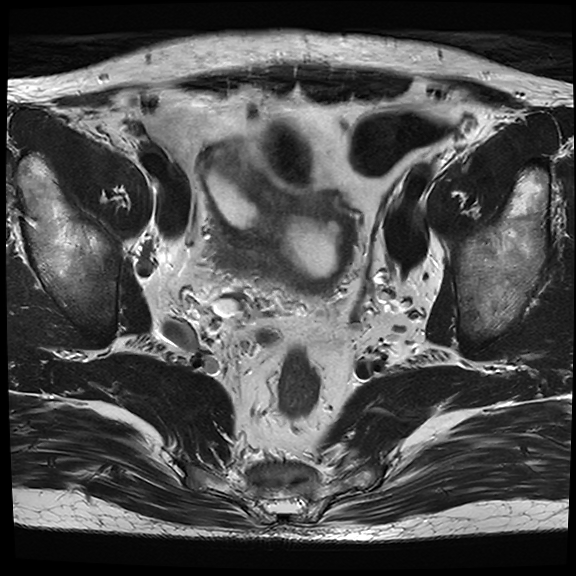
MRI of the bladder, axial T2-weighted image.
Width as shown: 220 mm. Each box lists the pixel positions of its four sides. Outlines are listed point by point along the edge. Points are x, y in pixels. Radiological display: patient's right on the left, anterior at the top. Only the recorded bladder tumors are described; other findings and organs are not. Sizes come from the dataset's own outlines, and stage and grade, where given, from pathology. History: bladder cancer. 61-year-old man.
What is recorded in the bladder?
There is a mass on the patient's right, 3.7 x 1.9 cm on this image. It is larger on other slices.
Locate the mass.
Outline (209, 210) (221, 214) (232, 228) (269, 244) (277, 257) (285, 262) (285, 267) (231, 272) (215, 265) (210, 260).